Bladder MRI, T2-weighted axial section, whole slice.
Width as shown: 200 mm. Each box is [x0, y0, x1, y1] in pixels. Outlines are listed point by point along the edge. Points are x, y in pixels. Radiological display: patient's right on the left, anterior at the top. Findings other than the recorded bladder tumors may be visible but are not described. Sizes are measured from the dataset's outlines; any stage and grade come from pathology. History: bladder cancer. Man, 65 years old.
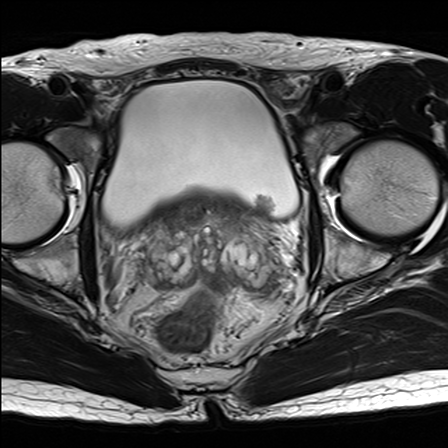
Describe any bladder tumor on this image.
A mass to the patient's left of the midline measures 12 x 9 mm in this plane.
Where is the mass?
Box [252, 193, 275, 212].
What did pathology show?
Recorded pathology: non-muscle-invasive, Ta.